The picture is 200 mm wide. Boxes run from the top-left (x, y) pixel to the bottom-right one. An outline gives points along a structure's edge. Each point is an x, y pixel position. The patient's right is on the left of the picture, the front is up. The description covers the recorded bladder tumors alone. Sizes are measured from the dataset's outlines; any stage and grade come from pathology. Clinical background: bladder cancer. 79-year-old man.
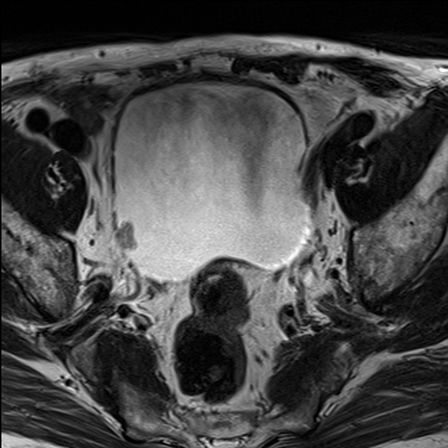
MRI of the pelvis, axial T2-weighted image, whole slice.
The bladder tumor is seen at outline 123,221 132,221 133,224 135,247 122,247 115,237 116,228.
A bladder tumor on the patient's right measures 1.3 x 1.0 cm in this plane.
On pathology this was non-muscle-invasive (Ta, non-invasive papillary carcinoma) and low grade.